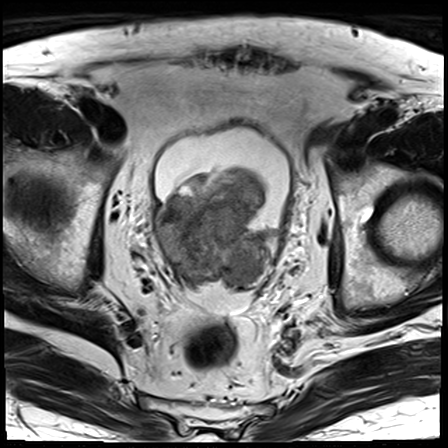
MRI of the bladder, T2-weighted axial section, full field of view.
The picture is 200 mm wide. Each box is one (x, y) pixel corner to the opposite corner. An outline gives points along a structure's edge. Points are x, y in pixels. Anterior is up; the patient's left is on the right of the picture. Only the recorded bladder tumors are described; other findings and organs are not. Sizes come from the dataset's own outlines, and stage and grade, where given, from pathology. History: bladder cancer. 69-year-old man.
A bladder mass measures 59 x 58 mm in this plane.
[{"name": "bladder mass", "at": "outline 234,165 254,172 263,185 263,210 247,224 277,227 277,235 265,241 268,272 241,289 217,282 188,283 156,240 153,210 191,172"}]
Pathology: muscle-invasive bladder cancer, pT2, high grade.